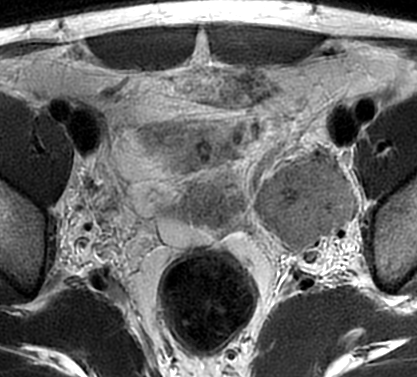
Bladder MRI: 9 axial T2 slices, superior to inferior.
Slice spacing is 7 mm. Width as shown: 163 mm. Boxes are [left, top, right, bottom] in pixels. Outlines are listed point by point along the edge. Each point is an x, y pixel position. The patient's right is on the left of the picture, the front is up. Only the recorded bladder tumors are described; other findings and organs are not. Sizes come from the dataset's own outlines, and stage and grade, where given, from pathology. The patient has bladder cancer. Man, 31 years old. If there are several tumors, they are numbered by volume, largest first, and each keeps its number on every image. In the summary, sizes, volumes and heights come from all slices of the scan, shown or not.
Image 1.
A mass measures 3.4 x 2.2 cm in this plane. This slice lies above its largest section. Position: mass box [164, 172, 249, 226].
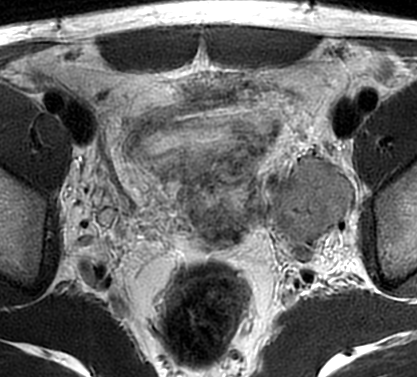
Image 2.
There is a mass, 5.2 x 4.7 cm on this image. Position: mass box [156, 121, 266, 245].
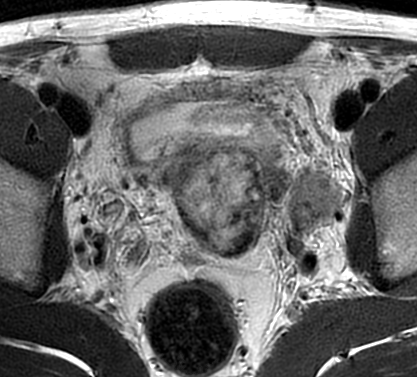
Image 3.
A mass measures 5.6 x 4.9 cm in this plane. Position: mass box [149, 119, 284, 256].
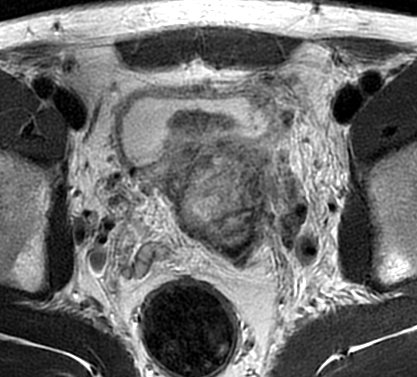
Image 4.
There is a mass, 6.4 x 6.0 cm on this image. Position: mass box [135, 109, 282, 263].
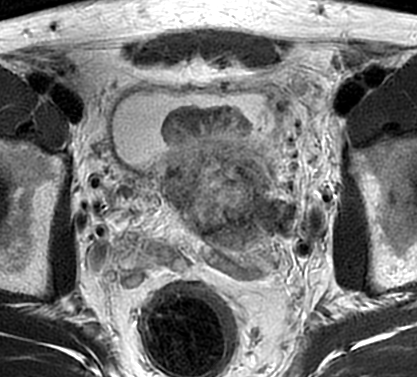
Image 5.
A mass measures 6.6 x 4.5 cm in this plane. Position: mass box [152, 104, 284, 250].
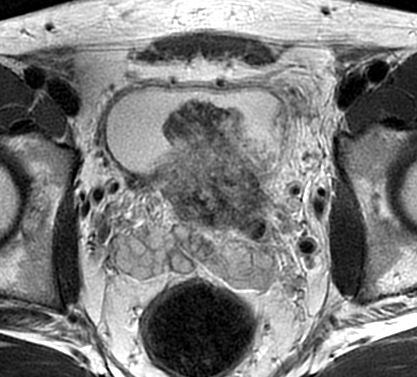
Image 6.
A mass is seen; it measures 6.0 x 4.5 cm on this slice. Position: mass box [146, 99, 265, 239].
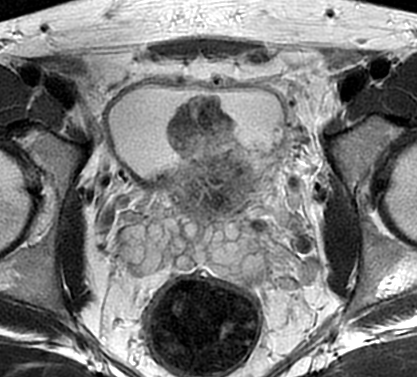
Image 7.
A mass is seen; it measures 5.1 x 4.1 cm on this slice. Position: mass box [151, 94, 261, 218].
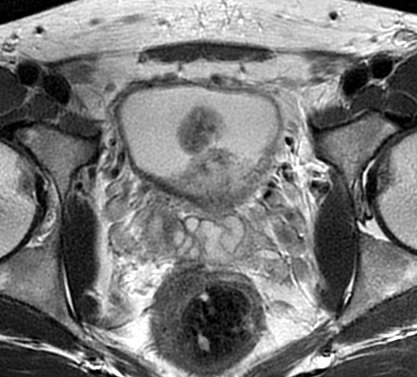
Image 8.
A mass measures 3.9 x 3.1 cm in this plane. This slice lies below its largest section. Position: mass box [172, 105, 250, 200].
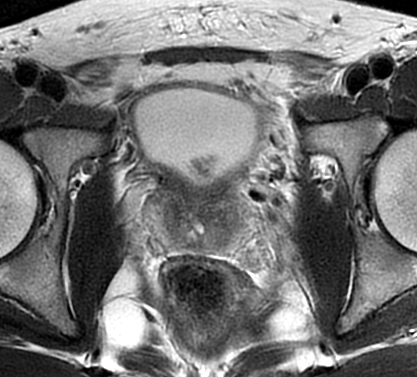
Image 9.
A mass measures 1.4 x 1.3 cm in this plane. It is larger on other slices. Position: mass box [188, 151, 219, 179].
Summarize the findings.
A single bladder tumor is recorded. The tumor: 6.2 x 6.0 x 6.0 cm, about 82 mL; largest cross-section at or near image 3. Pathology: muscle-invasive bladder cancer, pT4, high grade.